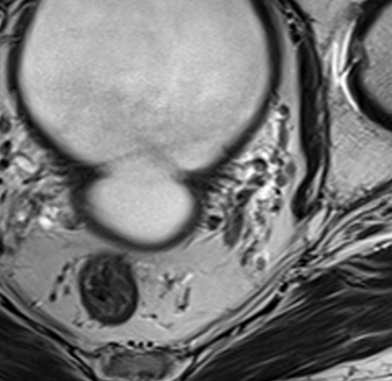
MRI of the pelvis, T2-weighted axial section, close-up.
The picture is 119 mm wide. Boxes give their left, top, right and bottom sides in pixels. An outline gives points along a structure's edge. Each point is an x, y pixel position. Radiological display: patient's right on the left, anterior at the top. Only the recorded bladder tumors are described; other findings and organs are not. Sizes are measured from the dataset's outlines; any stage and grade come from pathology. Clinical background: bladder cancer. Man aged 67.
A mass on the patient's left measures 10 x 9 mm in this plane. It is larger on other slices.
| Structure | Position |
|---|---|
| mass | box left=178, top=169, right=203, bottom=195 |